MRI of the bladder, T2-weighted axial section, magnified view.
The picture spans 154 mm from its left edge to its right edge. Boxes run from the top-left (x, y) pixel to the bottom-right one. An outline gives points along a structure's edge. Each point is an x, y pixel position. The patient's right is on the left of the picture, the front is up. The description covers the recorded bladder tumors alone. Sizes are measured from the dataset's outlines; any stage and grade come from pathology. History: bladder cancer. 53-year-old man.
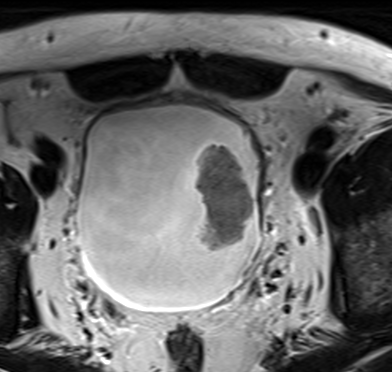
The bladder tumor is seen at outline 211,143 224,145 237,156 254,213 245,221 243,237 237,243 214,251 203,249 195,238 195,227 205,218 205,205 195,189 194,160.
A bladder tumor measures 4.3 x 2.6 cm in this plane. It is larger on other slices.